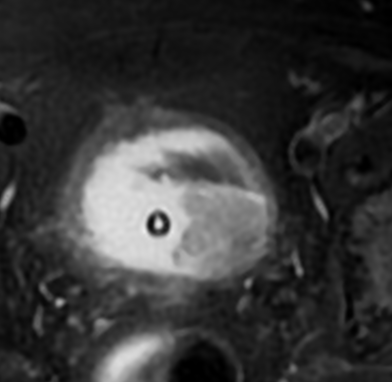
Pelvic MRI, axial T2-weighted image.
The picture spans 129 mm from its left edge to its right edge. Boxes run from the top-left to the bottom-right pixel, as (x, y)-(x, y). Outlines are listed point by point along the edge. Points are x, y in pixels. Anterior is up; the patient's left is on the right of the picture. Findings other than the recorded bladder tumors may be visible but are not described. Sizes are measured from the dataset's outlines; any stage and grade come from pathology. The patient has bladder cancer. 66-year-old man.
A tumor to the patient's left of the midline measures 36 x 33 mm in this plane.
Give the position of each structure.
The tumor lies at box (169, 182)-(267, 279).
Pathology: non-muscle-invasive bladder cancer, pT1, low grade.